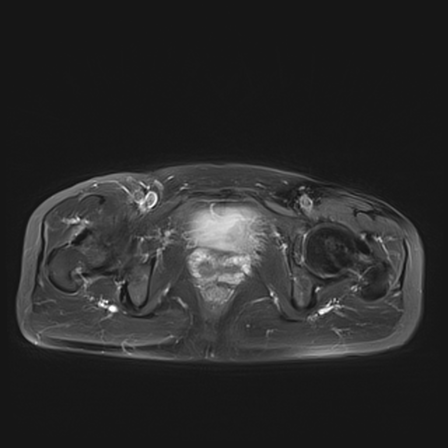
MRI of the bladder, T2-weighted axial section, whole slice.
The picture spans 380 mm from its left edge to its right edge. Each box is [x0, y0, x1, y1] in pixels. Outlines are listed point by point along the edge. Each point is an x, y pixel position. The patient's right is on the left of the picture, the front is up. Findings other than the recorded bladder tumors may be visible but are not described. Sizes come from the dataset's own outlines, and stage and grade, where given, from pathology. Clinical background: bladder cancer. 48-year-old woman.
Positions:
- Tumor: box [224, 218, 258, 251]
There is a tumor to the patient's left of the midline, 33 x 30 mm on this image.
Recorded pathology: muscle-invasive, T2.